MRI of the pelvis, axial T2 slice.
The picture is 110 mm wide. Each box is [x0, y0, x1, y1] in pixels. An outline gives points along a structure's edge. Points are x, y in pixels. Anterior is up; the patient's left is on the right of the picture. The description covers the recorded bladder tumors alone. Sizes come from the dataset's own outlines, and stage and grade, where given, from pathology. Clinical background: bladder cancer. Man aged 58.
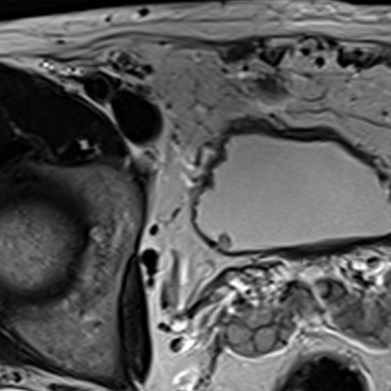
A tumor to the patient's right of the midline measures 5 x 4 mm in this plane.
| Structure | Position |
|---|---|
| tumor | box [218, 234, 231, 248] |
Pathology recorded a low-grade, non-muscle-invasive tumor (pTa).